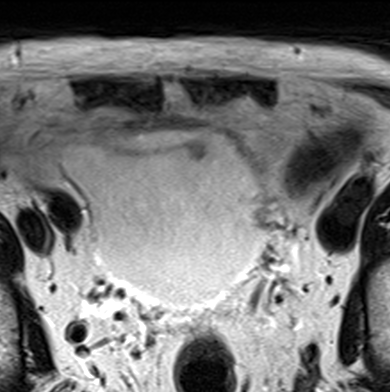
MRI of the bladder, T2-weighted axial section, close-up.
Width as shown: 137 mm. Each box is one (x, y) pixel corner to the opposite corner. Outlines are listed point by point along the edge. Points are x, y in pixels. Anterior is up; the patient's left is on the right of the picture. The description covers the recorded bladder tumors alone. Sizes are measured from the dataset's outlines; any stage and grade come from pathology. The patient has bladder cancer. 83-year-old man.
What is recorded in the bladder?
Three tumor areas are recorded; sizes are in this plane. Area 1: 9 x 8 mm to the patient's left of the midline, largest section on another slice. Area 2: 9 x 8 mm. Area 3: 4 x 4 mm, larger on other slices.
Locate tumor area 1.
Box (250, 207) to (270, 231).
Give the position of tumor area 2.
Box (185, 141) to (208, 163).
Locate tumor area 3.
Box (225, 137) to (233, 145).
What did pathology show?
Pathology, the same for each: non-muscle-invasive, pTa, low grade.